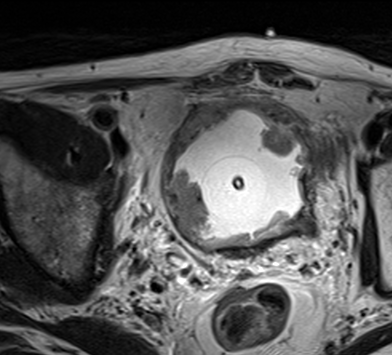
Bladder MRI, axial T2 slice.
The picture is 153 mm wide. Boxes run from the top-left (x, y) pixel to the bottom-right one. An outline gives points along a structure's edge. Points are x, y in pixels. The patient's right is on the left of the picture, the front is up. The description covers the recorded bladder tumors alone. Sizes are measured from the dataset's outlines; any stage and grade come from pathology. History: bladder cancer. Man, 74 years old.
Two tumor areas are recorded; sizes are in this plane. Area 1: 52 x 27 mm. Area 2: 15 x 14 mm.
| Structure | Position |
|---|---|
| tumor area 1 | outline 181,168 192,182 198,182 208,208 208,214 200,224 200,234 203,237 248,234 277,210 286,210 293,218 293,224 253,245 232,243 216,246 219,253 206,250 190,242 179,230 168,203 171,174 |
| tumor area 2 | outline 274,120 283,122 293,136 293,141 283,155 266,147 259,141 261,133 264,130 269,130 |
Pathology, the same for each: non-muscle-invasive, pT1, high grade.